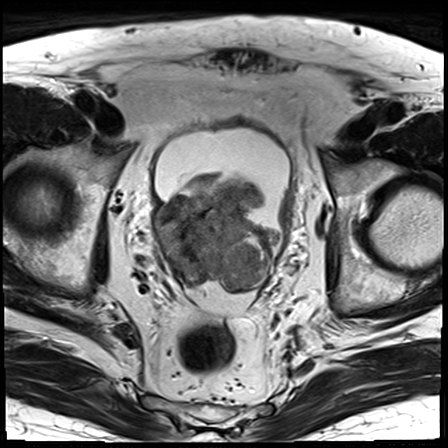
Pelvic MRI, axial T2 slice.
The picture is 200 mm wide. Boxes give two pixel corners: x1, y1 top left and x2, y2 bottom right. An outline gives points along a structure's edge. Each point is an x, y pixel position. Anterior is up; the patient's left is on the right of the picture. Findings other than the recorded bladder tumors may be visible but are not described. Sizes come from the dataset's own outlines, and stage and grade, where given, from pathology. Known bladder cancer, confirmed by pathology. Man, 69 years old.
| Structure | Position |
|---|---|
| mass | outline 216,170 220,185 233,179 256,182 265,205 245,216 277,231 269,275 252,290 224,291 214,279 186,283 168,265 157,234 153,214 163,200 196,175 |
A mass measures 59 x 55 mm in this plane.
Pathology: muscle-invasive bladder cancer, pT2, high grade.